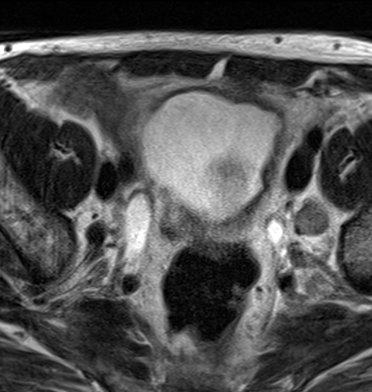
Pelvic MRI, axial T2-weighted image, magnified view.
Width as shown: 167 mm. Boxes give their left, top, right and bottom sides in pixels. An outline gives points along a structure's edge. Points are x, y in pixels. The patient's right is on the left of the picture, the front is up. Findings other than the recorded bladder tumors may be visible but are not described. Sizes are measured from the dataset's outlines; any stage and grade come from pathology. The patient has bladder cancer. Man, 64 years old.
The bladder mass lies at box left=198, top=152, right=250, bottom=216.
A bladder mass measures 3.0 x 2.4 cm in this plane. Its largest section is on another slice.